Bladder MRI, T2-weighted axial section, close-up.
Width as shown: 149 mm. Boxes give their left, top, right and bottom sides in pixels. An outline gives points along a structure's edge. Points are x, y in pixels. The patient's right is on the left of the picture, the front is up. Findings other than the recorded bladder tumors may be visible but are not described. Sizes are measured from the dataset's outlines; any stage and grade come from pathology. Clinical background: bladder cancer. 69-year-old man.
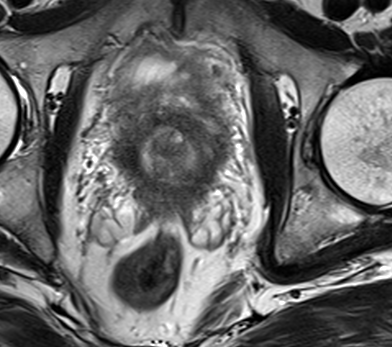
Findings: A tumor is seen; it measures 21 x 15 mm on this slice. This slice lies below its largest section.
Structures:
- Tumor: box left=151, top=129, right=186, bottom=179